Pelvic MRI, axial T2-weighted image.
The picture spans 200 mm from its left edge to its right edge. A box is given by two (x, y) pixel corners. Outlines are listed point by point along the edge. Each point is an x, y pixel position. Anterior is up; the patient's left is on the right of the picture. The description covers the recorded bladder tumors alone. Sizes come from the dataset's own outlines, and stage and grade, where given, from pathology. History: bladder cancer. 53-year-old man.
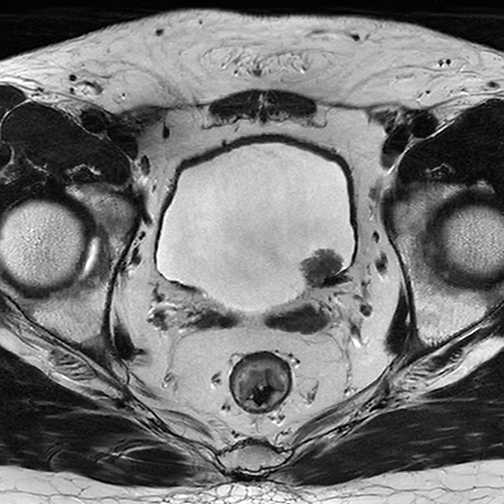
A bladder mass is seen to the patient's left of the midline; it measures 19 x 13 mm on this slice.
The bladder mass is seen at box (299, 248)-(342, 286).
Pathology recorded a low-grade, non-muscle-invasive tumor (pTa).